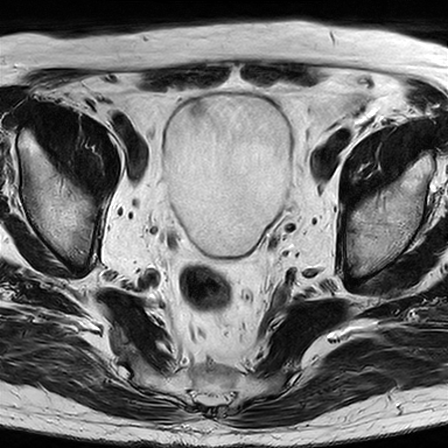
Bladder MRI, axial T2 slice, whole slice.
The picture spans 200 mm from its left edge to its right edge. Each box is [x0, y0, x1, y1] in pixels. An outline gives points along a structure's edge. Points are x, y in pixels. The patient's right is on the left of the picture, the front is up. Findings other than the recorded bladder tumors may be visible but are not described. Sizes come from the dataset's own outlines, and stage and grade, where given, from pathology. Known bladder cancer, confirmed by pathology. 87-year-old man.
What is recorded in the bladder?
There is a mass, 10 x 7 mm on this image.
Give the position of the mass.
Box [190, 99, 209, 118].
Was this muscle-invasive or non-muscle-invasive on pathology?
Pathology result: pTa, non-invasive papillary carcinoma; low grade.